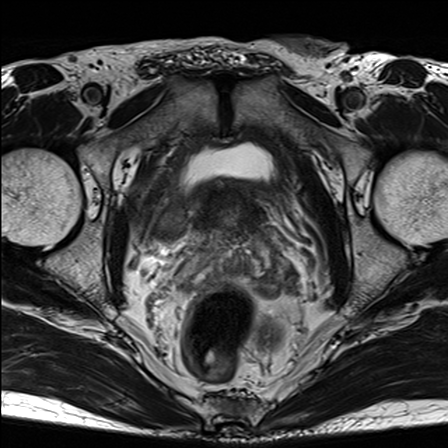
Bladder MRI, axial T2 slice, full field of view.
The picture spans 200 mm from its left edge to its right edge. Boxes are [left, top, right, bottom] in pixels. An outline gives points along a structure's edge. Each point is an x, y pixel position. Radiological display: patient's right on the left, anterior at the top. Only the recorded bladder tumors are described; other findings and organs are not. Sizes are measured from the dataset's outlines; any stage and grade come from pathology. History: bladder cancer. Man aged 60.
A mass is seen to the patient's right of the midline; it measures 18 x 10 mm on this slice. Its largest section is on another slice.
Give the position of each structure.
Mass: outline 172,202 178,202 185,207 185,219 177,224 156,231 165,209.